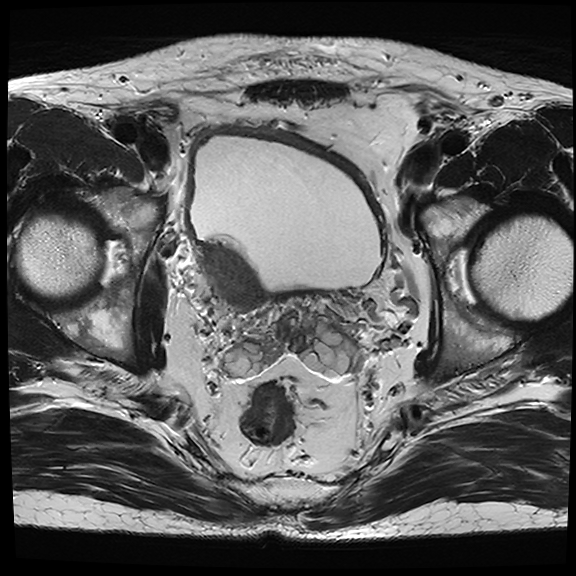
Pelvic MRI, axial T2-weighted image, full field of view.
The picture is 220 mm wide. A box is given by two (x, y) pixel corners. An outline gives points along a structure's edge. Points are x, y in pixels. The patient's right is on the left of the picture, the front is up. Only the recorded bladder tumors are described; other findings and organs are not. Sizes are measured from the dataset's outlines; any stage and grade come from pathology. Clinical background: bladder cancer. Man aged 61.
A bladder tumor to the patient's right of the midline measures 35 x 21 mm in this plane.
The bladder tumor is seen at outline (206, 234) (230, 235) (257, 265) (266, 300) (254, 311) (233, 315) (216, 301) (200, 263) (199, 249).
Pathology recorded a high-grade, muscle-invasive tumor (pT3).